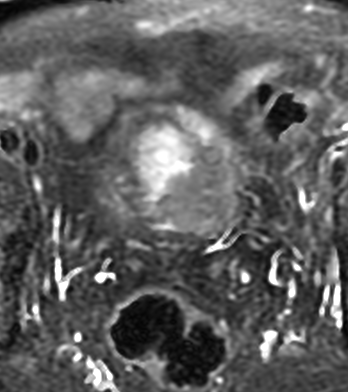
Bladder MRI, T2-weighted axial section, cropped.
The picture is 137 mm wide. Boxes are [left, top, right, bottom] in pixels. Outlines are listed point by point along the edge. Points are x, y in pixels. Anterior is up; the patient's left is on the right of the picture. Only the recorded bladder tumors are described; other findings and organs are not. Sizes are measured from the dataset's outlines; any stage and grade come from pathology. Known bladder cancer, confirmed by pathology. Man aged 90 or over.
A mass measures 56 x 42 mm in this plane.
The mass occupies outline 177,102 184,102 234,131 236,152 230,159 234,181 229,193 234,207 214,236 202,236 168,216 150,218 159,197 168,191 170,179 186,177 197,163 195,148 205,145 195,134 195,127 182,122.
Pathology recorded a high-grade, muscle-invasive tumor (pT3).